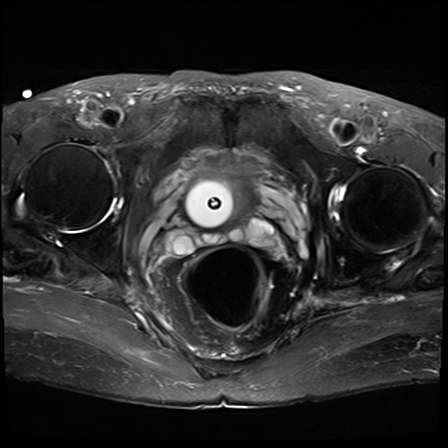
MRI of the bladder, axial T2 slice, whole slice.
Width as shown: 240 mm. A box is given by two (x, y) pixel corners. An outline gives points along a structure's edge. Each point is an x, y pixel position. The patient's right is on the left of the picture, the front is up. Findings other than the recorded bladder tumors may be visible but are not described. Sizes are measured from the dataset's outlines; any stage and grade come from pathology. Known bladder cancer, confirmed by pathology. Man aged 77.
A bladder tumor measures 2.9 x 1.5 cm in this plane. It is larger on other slices.
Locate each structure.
The bladder tumor is seen at outline (231, 171) (244, 174) (252, 182) (254, 186) (252, 200) (249, 206) (244, 212) (245, 213) (244, 217) (240, 223) (235, 224) (233, 224) (230, 221) (230, 219) (235, 210) (235, 195) (230, 182) (230, 172).